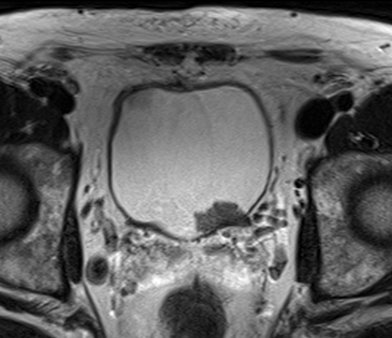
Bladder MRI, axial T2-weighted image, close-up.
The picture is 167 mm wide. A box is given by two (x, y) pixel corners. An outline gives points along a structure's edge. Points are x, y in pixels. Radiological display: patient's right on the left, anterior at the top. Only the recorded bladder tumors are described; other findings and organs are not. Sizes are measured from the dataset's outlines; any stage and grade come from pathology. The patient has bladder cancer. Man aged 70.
Two tumor areas are recorded; sizes are in this plane. Area 1: 24 x 15 mm. Area 2: 14 x 9 mm on the patient's right.
[{"name": "tumor area 1", "at": "box (191, 198)-(247, 233)"}, {"name": "tumor area 2", "at": "box (126, 90)-(153, 108)"}]
Each is recorded as non-muscle-invasive (pTa), high grade.